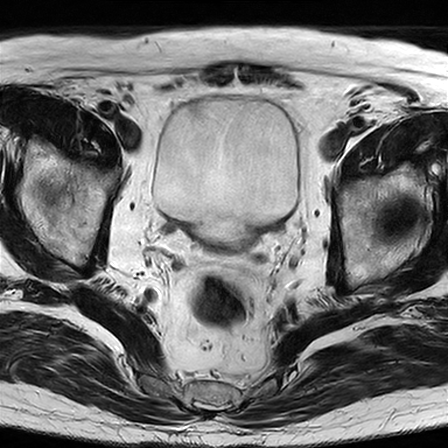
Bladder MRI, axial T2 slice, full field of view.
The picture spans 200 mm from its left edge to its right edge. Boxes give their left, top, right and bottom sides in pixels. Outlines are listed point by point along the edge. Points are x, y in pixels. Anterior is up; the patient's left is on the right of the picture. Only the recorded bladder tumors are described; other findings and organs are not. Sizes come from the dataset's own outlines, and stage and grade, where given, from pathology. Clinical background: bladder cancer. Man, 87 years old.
Findings: A bladder tumor is seen; it measures 9 x 8 mm on this slice.
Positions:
- Bladder tumor: box left=187, top=102, right=206, bottom=117
Pathology: non-muscle-invasive bladder cancer, pTa, low grade.